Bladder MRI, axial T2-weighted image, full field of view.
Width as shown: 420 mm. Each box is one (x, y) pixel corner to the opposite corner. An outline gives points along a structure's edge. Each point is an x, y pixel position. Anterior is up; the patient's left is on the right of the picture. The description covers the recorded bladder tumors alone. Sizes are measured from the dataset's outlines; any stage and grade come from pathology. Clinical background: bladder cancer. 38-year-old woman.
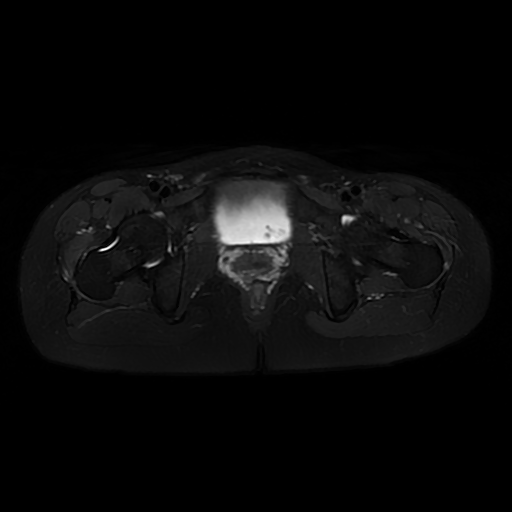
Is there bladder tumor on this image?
There is a bladder mass, 1.9 x 1.2 cm on this image. It is larger on other slices.
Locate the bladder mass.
Box (264, 225) to (285, 238).